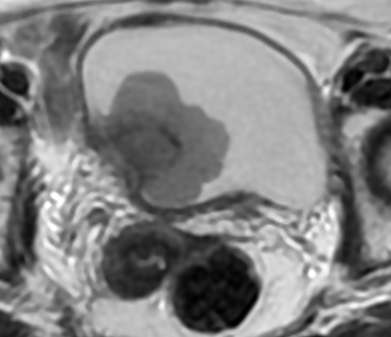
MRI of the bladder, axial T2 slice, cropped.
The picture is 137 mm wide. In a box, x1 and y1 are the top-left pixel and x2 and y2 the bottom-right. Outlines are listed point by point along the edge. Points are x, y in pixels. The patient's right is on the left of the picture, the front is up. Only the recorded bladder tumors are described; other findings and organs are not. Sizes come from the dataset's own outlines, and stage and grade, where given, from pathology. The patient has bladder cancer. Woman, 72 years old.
There is a tumor, 51 x 46 mm on this image.
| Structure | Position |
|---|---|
| tumor | box x1=90 y1=70 x2=230 y2=207 |
Recorded pathology: muscle-invasive, T2.